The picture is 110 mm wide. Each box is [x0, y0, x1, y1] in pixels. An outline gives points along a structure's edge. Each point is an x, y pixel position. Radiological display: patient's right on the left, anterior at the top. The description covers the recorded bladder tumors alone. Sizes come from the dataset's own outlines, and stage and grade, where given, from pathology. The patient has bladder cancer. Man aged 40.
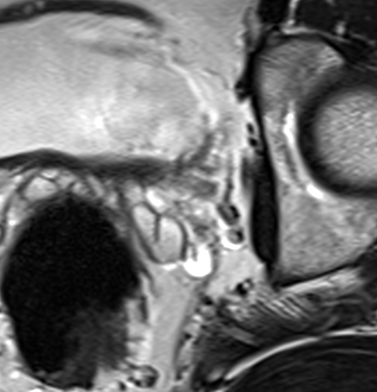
Pelvic MRI, axial T2 slice, magnified view.
Two tumor areas are recorded; sizes are in this plane. Area 1: 4 x 4 mm, larger on other slices. Area 2: 5 x 3 mm to the patient's left of the midline.
Tumor area 1 lies at box [124, 141, 134, 153].
Tumor area 2 lies at box [139, 141, 155, 149].